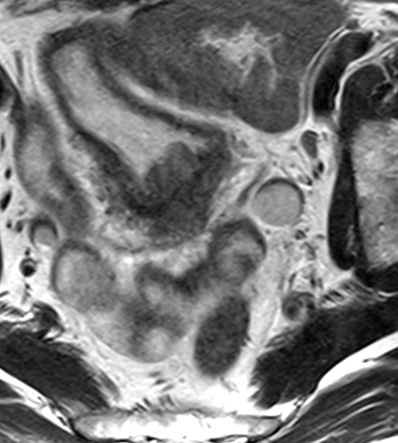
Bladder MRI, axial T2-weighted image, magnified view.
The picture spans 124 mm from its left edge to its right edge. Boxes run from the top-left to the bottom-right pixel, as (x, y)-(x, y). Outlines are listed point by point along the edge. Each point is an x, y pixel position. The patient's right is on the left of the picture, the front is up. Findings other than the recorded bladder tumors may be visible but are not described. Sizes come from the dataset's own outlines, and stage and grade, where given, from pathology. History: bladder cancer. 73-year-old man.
A bladder tumor is seen; it measures 2.9 x 2.4 cm on this slice. This slice lies above its largest section.
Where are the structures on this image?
The bladder tumor is seen at outline (182, 141) (220, 153) (225, 172) (209, 197) (203, 219) (188, 228) (169, 229) (153, 198) (148, 170) (167, 147).